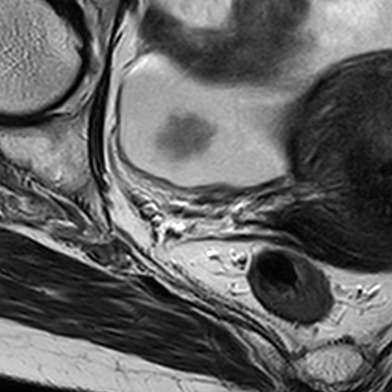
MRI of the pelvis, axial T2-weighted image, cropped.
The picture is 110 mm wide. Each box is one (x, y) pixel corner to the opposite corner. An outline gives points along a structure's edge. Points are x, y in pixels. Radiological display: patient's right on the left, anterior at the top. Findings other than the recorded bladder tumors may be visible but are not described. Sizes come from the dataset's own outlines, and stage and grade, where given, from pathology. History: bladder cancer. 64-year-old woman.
Findings: A mass to the patient's right of the midline measures 2.0 x 1.4 cm in this plane. Its largest section is on another slice.
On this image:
- Mass: outline 169,112 193,112 210,117 216,123 212,145 205,151 190,151 182,156 156,151 151,141